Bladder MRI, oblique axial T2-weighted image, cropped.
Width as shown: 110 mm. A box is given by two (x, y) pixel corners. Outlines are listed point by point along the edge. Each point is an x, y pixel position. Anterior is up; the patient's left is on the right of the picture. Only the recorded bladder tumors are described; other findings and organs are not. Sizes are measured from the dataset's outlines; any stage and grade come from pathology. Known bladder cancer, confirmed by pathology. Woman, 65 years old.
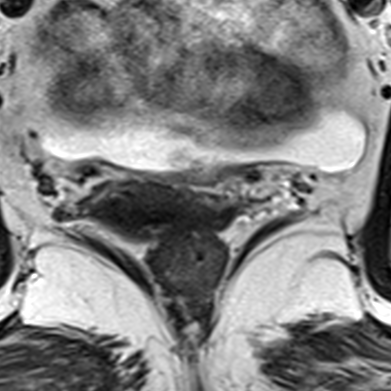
There is a bladder mass, 20 x 9 mm on this image.
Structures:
- Bladder mass: outline (170, 145) (228, 154) (232, 161) (206, 168) (185, 168) (174, 174) (165, 168) (165, 150)
Pathology recorded a high-grade, non-muscle-invasive tumor (pT1).